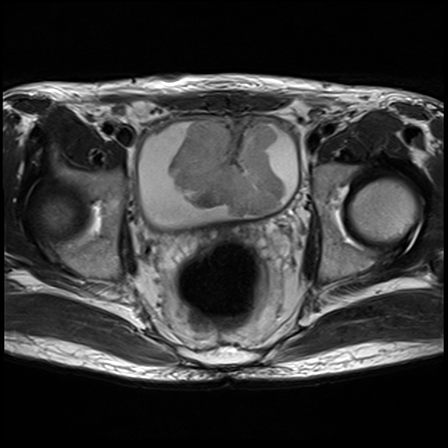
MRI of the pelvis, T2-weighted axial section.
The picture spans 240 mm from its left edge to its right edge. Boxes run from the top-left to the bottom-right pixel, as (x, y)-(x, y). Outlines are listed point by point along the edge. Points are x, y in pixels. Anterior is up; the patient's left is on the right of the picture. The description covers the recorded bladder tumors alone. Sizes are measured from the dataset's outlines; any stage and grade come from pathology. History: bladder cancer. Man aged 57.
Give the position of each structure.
The mass lies at box (168, 116)-(283, 215).
A mass measures 69 x 59 mm in this plane.
Pathology result: pT2, invading muscle; low grade.